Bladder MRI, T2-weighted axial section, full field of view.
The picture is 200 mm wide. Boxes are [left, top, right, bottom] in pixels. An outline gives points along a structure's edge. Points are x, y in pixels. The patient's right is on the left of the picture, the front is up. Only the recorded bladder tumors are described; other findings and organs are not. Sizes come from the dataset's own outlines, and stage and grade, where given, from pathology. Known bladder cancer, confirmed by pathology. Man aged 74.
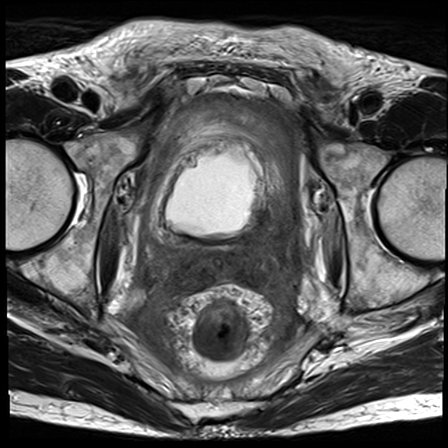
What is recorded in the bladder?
A tumor measures 2.8 x 1.0 cm in this plane.
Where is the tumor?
Outline 256,178 261,178 263,182 266,209 265,216 262,223 255,231 247,235 241,235 240,227 245,223 251,214 252,206 256,199 256,196 252,192 252,189 255,188.
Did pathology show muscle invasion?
Pathology: muscle-invasive bladder cancer, pT4, high grade.